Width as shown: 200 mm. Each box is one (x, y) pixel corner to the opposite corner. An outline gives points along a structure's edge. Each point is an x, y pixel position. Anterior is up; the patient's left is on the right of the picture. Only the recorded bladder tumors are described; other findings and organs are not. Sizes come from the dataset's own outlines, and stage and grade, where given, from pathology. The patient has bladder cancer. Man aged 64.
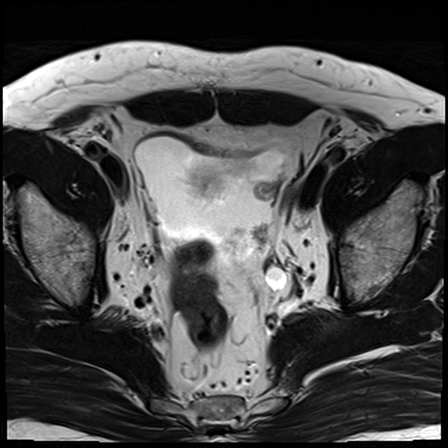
Pelvic MRI, axial T2 slice, full field of view.
Three tumor areas are recorded; sizes are in this plane. Area 1: 17 x 11 mm on the patient's left, larger on other slices. Area 2: 15 x 9 mm to the patient's left of the midline. Area 3: 14 x 9 mm to the patient's left of the midline. Some of the recorded areas overlap.
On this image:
- Tumor area 1: box (253, 174) to (283, 201)
- Tumor area 2: box (252, 175) to (280, 201)
- Tumor area 3: box (249, 223) to (268, 252)
Each is recorded as non-muscle-invasive (pTa), high grade.